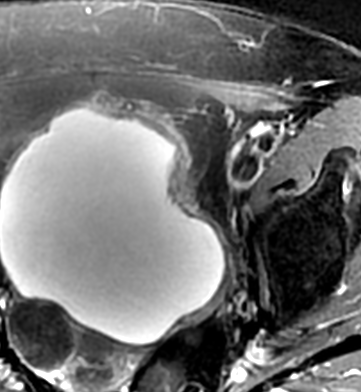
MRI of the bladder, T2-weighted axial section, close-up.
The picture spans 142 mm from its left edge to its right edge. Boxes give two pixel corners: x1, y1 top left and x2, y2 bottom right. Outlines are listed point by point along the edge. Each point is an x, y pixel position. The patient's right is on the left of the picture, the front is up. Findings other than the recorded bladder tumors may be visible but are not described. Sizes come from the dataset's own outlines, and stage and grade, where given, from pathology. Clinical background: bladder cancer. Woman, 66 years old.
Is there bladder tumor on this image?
A tumor is seen mainly to the patient's left of the midline; it measures 64 x 21 mm on this slice.
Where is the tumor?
Outline 93,92 111,92 140,99 167,113 167,118 190,151 190,161 185,167 192,176 192,206 197,215 186,213 165,185 167,174 176,165 174,152 179,149 177,145 170,138 156,135 138,118 129,122 101,109 92,101.
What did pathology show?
Pathology result: pT2, invading muscle; high grade.